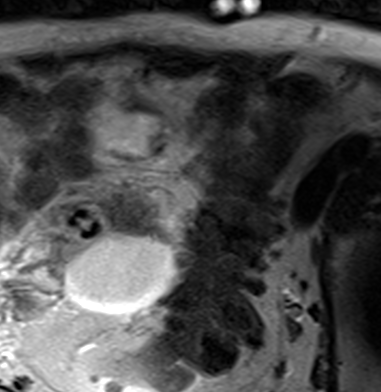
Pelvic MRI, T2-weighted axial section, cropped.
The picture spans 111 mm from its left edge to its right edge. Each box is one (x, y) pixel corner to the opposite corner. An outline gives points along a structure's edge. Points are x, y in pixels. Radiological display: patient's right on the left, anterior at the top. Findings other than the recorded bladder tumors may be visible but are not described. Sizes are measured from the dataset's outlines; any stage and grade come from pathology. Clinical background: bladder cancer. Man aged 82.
There are two recorded tumor areas on this image, sized in this plane. Area 1: 24 x 13 mm, largest section on another slice. Area 2: 10 x 8 mm.
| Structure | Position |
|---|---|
| tumor area 1 | outline 110,193 127,193 144,200 151,206 151,219 163,230 168,243 142,234 123,234 114,230 110,217 99,202 103,196 |
| tumor area 2 | box (144, 126) to (166, 153) |